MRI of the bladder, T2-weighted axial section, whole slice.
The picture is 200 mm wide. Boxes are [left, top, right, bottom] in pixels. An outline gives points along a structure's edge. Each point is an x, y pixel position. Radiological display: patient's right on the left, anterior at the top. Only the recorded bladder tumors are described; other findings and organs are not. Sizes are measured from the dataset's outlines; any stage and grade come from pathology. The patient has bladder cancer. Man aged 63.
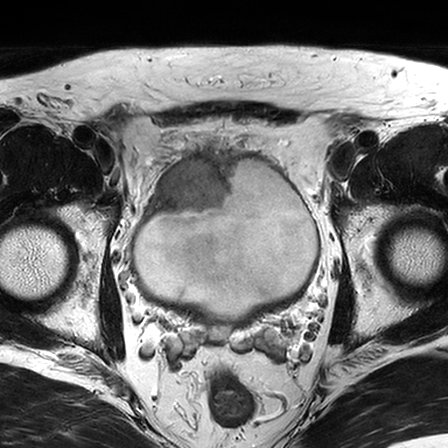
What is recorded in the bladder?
A bladder tumor measures 55 x 30 mm in this plane.
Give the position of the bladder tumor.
Box [138, 145, 238, 224].
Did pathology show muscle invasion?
Pathology recorded a high-grade, muscle-invasive tumor (pT3).